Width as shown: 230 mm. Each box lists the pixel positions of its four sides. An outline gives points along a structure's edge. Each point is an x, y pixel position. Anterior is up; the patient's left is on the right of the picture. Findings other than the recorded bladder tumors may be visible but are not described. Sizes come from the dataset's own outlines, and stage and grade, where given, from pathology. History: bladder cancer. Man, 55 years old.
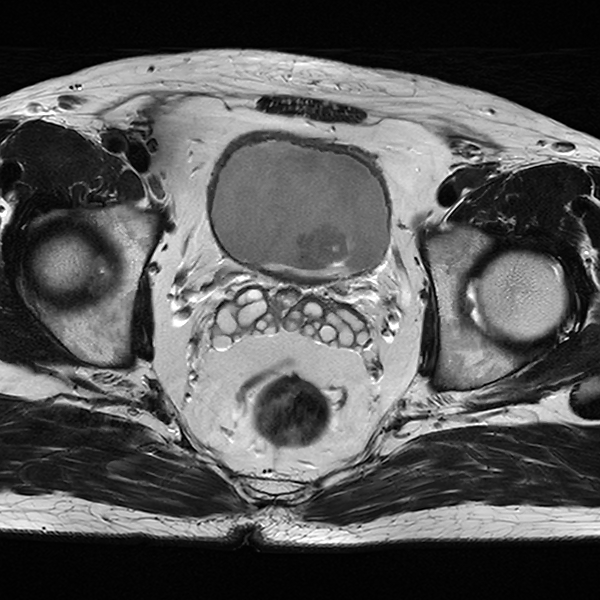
Bladder MRI, T2-weighted axial section, whole slice.
Structures:
- Tumor: box left=295, top=223, right=347, bottom=270
There is a tumor, 22 x 18 mm on this image.
Pathology result: pTa, non-invasive papillary carcinoma; high grade.